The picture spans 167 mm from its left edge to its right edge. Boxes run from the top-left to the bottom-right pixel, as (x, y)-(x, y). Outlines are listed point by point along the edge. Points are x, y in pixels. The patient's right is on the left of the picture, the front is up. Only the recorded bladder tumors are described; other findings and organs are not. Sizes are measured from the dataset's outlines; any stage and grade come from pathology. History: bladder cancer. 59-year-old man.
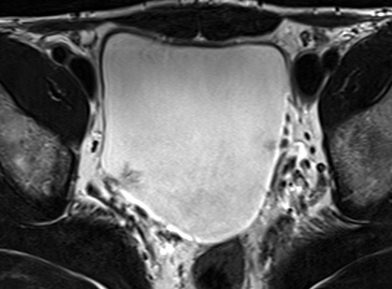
MRI of the pelvis, axial T2-weighted image.
Findings: Two tumor areas are recorded; sizes are in this plane. Area 1: 1.3 x 1.0 cm on the patient's right, largest section on another slice. Area 2: 7 x 6 mm to the patient's left of the midline.
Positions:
- Tumor area 1: box (116, 161)-(143, 188)
- Tumor area 2: box (264, 138)-(278, 149)